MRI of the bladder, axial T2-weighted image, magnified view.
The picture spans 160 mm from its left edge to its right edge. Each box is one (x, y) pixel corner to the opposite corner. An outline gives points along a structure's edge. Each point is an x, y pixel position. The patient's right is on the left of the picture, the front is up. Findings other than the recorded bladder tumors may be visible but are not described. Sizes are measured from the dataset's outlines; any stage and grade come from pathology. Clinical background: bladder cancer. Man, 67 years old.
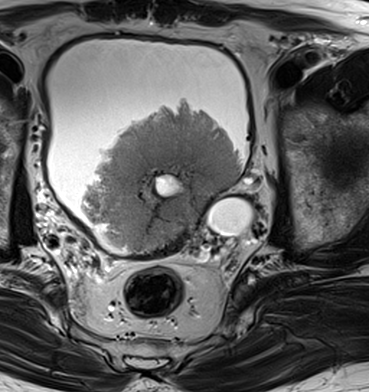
The bladder tumor is seen at box (82, 97) to (241, 256).
There is a bladder tumor, 73 x 61 mm on this image.
Pathology: muscle-invasive bladder cancer, pT4, low grade.